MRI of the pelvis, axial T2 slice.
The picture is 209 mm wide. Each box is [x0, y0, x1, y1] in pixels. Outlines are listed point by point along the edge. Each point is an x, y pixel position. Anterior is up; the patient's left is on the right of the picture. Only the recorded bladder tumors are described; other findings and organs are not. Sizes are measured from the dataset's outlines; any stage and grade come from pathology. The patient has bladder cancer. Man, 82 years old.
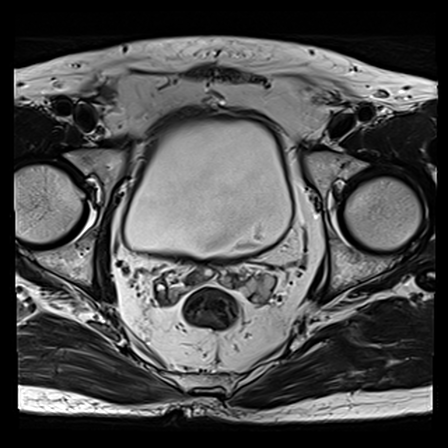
There is a bladder mass, 19 x 10 mm on this image. It is larger on other slices.
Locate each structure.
The bladder mass occupies outline 258,221 262,223 262,231 265,234 265,240 255,248 247,249 231,248 235,241 251,237 254,233 254,226.